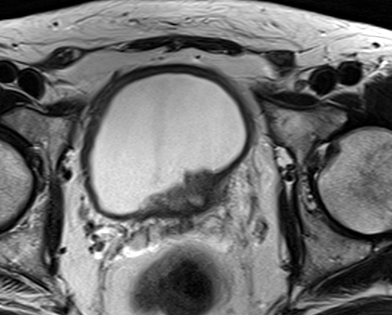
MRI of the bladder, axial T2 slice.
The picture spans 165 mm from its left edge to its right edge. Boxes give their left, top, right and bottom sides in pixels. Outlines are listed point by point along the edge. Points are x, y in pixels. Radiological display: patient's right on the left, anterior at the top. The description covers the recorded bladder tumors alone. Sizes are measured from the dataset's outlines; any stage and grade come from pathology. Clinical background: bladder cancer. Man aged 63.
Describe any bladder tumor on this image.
A bladder tumor is seen; it measures 37 x 20 mm on this slice. This slice lies below its largest section.
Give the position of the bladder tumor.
Box left=138, top=168, right=216, bottom=211.